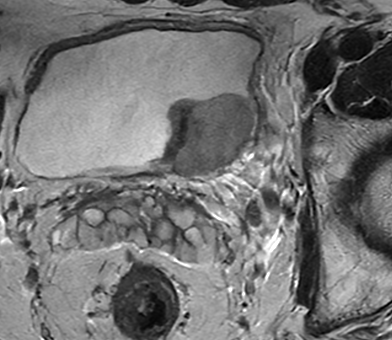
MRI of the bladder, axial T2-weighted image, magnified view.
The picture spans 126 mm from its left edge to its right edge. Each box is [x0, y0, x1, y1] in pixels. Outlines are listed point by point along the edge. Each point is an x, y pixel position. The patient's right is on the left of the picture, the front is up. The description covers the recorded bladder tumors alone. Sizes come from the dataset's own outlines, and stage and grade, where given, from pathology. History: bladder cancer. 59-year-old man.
A bladder tumor on the patient's left measures 3.5 x 2.3 cm in this plane.
The bladder tumor occupies outline 215,94 245,95 255,102 250,137 235,159 219,167 196,174 175,172 175,161 185,145 193,103.
Pathology: muscle-invasive bladder cancer, pT3, high grade.